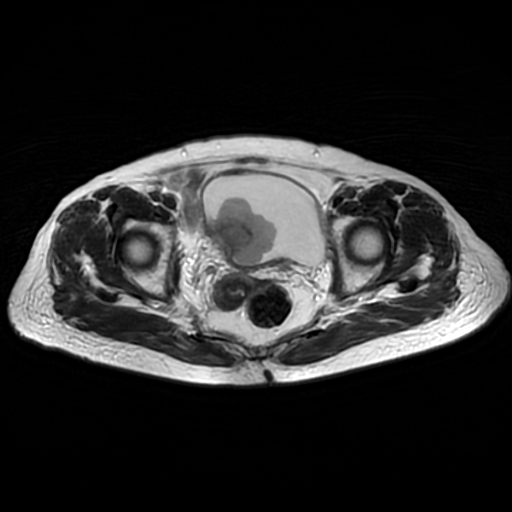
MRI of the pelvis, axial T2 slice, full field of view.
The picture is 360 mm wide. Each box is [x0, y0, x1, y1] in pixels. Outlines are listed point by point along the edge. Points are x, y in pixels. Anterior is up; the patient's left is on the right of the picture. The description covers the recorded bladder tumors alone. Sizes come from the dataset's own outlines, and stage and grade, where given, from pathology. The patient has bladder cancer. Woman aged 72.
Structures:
- Bladder mass: outline 231,197 243,198 254,215 260,214 275,226 271,248 263,252 257,263 245,265 231,259 225,248 212,242 207,220 215,220 217,211
There is a bladder mass, 51 x 46 mm on this image.
Recorded pathology: muscle-invasive, T2.